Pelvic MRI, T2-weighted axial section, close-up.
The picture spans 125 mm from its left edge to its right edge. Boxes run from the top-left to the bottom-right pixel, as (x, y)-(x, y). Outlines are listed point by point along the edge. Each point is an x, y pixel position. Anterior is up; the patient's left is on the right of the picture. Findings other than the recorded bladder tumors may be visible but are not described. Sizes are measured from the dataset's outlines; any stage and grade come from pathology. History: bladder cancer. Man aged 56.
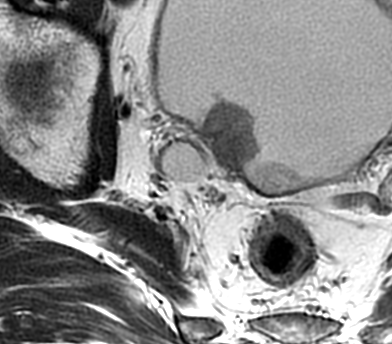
The mass occupies outline (218, 102) (229, 102) (242, 109) (253, 121) (253, 137) (258, 152) (239, 168) (214, 158) (209, 144) (213, 137) (202, 133) (202, 124) (211, 108).
There is a mass on the patient's right, 22 x 17 mm on this image.
On pathology this was muscle-invasive (T2, invading muscle) and high grade.